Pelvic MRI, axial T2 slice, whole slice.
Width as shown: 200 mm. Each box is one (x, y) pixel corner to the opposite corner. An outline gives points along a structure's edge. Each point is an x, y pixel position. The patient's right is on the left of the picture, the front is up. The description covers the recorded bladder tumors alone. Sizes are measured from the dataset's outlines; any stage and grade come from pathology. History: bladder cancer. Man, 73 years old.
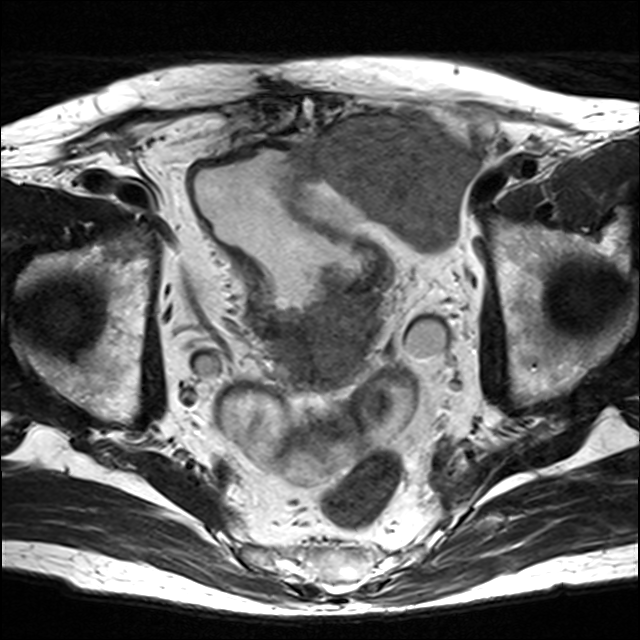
There is a bladder mass, 43 x 36 mm on this image.
The bladder mass is seen at box (261, 265) to (381, 389).
On pathology this was muscle-invasive (T3, invading perivesical tissue) and high grade.